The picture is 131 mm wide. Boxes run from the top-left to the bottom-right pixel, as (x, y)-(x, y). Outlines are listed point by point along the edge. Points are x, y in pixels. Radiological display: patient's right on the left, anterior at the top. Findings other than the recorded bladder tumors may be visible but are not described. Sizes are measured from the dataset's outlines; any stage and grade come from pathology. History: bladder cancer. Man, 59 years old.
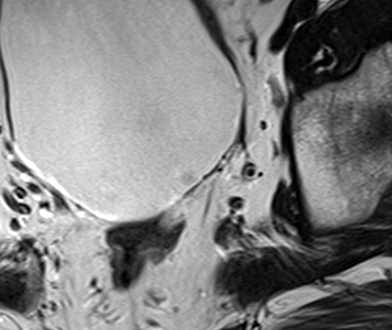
MRI of the bladder, axial T2 slice, magnified view.
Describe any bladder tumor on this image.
A bladder tumor to the patient's left of the midline measures 6 x 5 mm in this plane. This slice lies above its largest section.
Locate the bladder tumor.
Box (182, 173)-(196, 187).